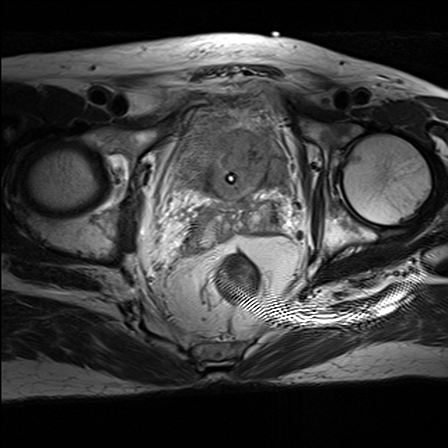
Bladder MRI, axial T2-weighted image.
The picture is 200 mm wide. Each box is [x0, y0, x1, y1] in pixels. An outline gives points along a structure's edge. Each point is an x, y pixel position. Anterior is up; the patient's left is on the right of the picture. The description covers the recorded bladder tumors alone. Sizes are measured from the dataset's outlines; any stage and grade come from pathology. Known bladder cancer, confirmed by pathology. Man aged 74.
A bladder tumor measures 35 x 21 mm in this plane.
The bladder tumor lies at outline 245,132 255,132 283,157 284,172 280,181 269,181 258,172 252,177 221,164 217,137.
Pathology: muscle-invasive bladder cancer, pT4, high grade.